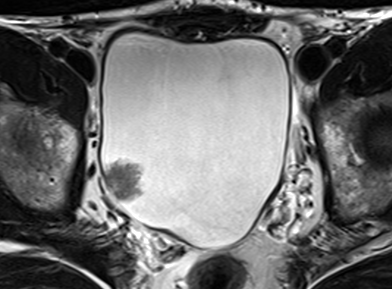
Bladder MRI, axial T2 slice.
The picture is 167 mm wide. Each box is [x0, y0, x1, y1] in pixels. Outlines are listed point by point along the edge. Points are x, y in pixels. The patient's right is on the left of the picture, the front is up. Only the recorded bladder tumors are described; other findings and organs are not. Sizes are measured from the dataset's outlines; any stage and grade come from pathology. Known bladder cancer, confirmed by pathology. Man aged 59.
A bladder mass on the patient's right measures 20 x 18 mm in this plane.
Bladder mass: outline 115,157 140,162 143,169 140,176 140,195 122,201 118,200 109,188 104,181 104,169.
Pathology result: pT1, invading subepithelial connective tissue; low grade.